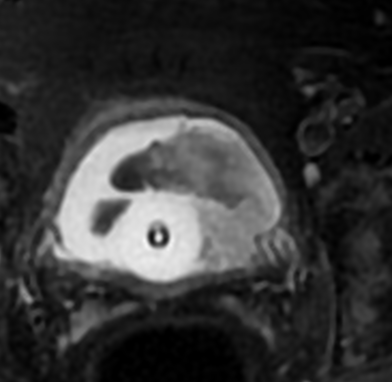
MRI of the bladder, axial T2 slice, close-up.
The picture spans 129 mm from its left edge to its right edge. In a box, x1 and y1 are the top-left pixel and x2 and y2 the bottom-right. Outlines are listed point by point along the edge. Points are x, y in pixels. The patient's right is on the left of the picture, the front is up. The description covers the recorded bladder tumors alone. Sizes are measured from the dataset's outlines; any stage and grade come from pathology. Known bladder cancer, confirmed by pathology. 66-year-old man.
There is a mass to the patient's left of the midline, 35 x 27 mm on this image.
[{"name": "mass", "at": "outline 247,191 262,198 272,208 275,219 255,245 255,260 221,270 189,270 198,202 215,204"}]
Pathology: non-muscle-invasive bladder cancer, pT1, low grade.